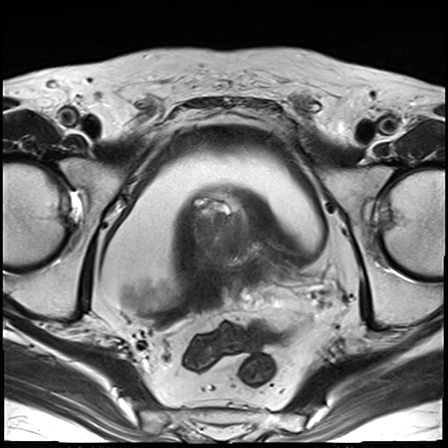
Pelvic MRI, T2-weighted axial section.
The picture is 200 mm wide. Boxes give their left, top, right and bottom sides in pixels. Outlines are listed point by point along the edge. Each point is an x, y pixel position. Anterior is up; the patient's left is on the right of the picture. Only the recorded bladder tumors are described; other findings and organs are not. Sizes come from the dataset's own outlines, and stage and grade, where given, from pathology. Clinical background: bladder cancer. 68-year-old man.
A bladder tumor to the patient's right of the midline measures 29 x 20 mm in this plane.
The bladder tumor occupies box left=116, top=276, right=178, bottom=314.
On pathology this was non-muscle-invasive (Ta, non-invasive papillary carcinoma) and low grade.